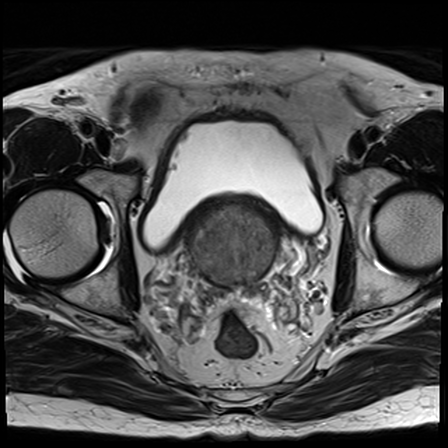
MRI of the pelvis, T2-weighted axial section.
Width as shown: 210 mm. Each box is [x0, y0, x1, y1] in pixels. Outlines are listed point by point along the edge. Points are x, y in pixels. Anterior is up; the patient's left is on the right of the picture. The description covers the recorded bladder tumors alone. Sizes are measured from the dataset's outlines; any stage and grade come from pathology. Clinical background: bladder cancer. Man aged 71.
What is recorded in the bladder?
Three tumor areas are recorded; sizes are in this plane. Area 1: 8 x 5 mm on the patient's right, largest section on another slice. Area 2: 6 x 4 mm on the patient's right. Area 3: 5 x 2 mm to the patient's right of the midline.
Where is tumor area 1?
Box [178, 129, 189, 142].
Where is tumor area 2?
Box [167, 162, 177, 171].
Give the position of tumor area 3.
Box [174, 150, 180, 157].